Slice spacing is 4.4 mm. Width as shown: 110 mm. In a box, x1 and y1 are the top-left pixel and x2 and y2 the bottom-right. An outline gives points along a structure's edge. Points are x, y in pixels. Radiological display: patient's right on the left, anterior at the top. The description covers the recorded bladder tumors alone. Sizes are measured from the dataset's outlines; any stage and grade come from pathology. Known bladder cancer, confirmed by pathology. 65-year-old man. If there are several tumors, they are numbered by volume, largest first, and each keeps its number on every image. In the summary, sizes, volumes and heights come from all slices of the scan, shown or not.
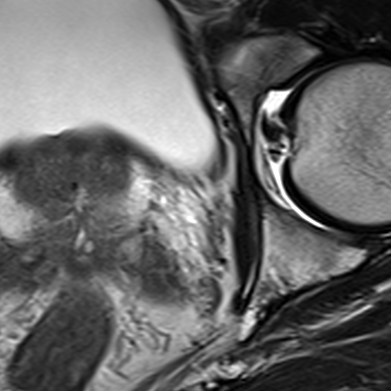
MRI of the bladder: 4 axial T2 slices, inferior to superior.
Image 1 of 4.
The slice passes just below the recorded tumor.
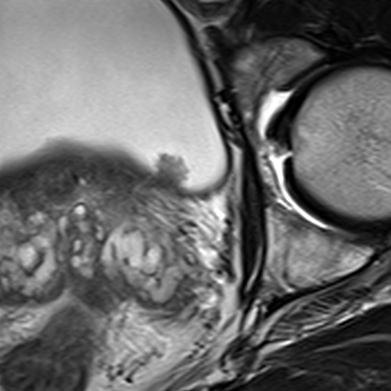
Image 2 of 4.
There is a mass to the patient's left of the midline, 1.2 x 0.9 cm on this image. Position: mass box x1=151 y1=151 x2=188 y2=182.
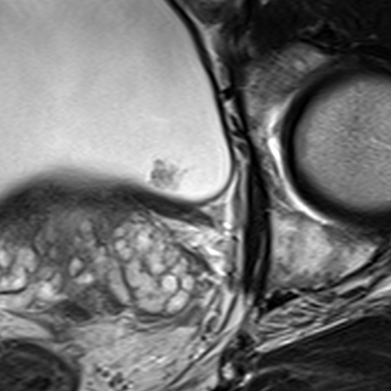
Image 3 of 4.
A mass on the patient's left measures 1.2 x 1.0 cm in this plane. Position: mass box x1=147 y1=158 x2=188 y2=191.
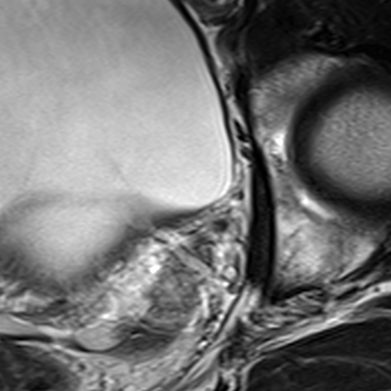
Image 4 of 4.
This image lies above the recorded tumor.
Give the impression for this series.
There is one recorded bladder tumor. The tumor: 1.2 x 1.0 cm to the patient's left of the midline; largest cross-section at or near image 3. Pathology: non-muscle-invasive bladder cancer, pTa, high grade.